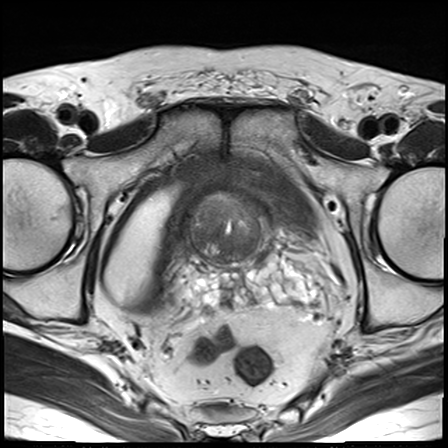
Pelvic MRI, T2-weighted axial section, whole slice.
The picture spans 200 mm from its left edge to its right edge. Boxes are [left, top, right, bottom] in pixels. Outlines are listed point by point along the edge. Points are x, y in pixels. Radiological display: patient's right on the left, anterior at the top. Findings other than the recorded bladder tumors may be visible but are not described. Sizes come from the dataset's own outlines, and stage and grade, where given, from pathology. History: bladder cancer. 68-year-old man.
There is a mass to the patient's right of the midline, 19 x 10 mm on this image. This slice lies below its largest section.
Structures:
- Mass: outline 144,277 150,277 151,280 150,294 136,307 122,307 122,294 126,289